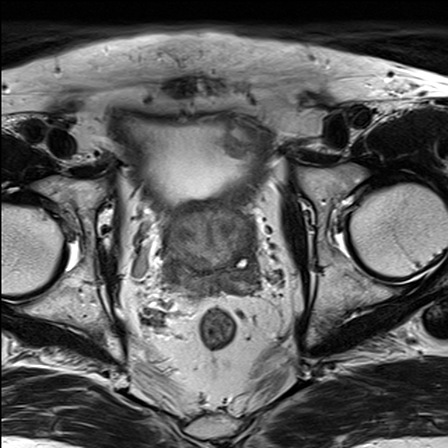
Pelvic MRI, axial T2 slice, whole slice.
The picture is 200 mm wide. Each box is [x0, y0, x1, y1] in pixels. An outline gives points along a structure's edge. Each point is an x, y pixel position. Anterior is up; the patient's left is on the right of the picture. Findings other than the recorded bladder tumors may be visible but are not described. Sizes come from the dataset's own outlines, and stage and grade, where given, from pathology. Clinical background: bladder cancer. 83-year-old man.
A mass is seen; it measures 2.0 x 1.3 cm on this slice.
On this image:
- Mass: box [213, 129, 257, 160]